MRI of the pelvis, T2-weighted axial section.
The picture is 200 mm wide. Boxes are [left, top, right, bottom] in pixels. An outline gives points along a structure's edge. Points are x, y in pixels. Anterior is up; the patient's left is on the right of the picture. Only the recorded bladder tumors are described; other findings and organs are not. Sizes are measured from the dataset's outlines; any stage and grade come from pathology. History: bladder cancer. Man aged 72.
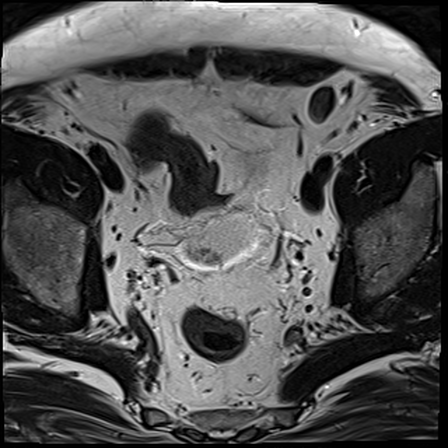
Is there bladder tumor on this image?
There is a bladder tumor, 18 x 9 mm on this image. It is larger on other slices.
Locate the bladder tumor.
Outline 198,248 209,248 223,252 220,256 223,263 221,268 205,266 186,258 189,249.